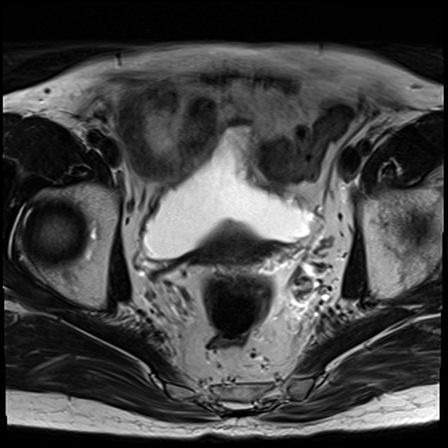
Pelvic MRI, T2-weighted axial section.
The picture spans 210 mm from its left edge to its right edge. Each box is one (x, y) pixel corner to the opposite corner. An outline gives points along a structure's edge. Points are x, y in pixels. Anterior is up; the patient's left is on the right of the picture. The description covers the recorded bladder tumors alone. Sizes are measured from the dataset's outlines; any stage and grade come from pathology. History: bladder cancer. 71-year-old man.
Two tumor areas are recorded; sizes are in this plane. Area 1: 8 x 3 mm to the patient's right of the midline, larger on other slices. Area 2: 4 x 3 mm to the patient's right of the midline.
Positions:
- Tumor area 1: outline 158,206 160,209 154,216 154,219 150,219 150,216
- Tumor area 2: box (171, 186) to (177, 191)